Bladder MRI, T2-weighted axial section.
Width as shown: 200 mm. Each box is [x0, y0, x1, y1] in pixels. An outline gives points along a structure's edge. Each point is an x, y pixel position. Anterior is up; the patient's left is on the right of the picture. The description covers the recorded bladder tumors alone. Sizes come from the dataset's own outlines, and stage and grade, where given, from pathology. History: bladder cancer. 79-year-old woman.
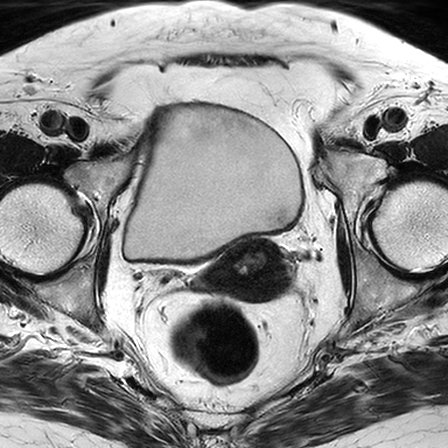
The bladder mass occupies box [267, 208, 291, 227].
There is a bladder mass on the patient's left, 1.1 x 0.9 cm on this image. This slice lies above its largest section.